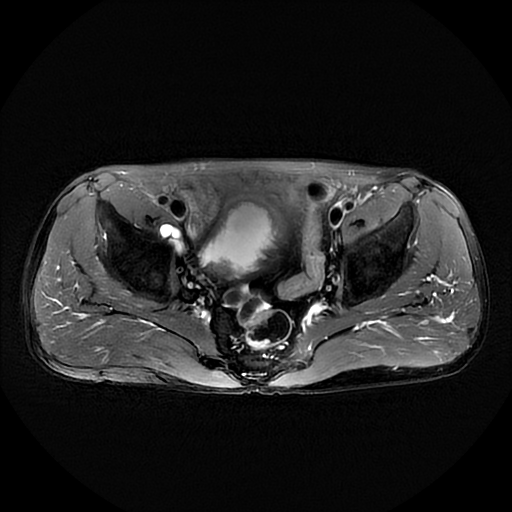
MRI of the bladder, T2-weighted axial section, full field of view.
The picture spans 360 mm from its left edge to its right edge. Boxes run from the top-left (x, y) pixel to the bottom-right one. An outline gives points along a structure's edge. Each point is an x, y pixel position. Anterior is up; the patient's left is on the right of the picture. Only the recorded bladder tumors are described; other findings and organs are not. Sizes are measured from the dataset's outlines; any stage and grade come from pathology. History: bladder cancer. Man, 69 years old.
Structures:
- Bladder tumor: box (203, 258) to (235, 281)
A bladder tumor is seen to the patient's right of the midline; it measures 23 x 17 mm on this slice.
Pathology: non-muscle-invasive bladder cancer, pT1, high grade.